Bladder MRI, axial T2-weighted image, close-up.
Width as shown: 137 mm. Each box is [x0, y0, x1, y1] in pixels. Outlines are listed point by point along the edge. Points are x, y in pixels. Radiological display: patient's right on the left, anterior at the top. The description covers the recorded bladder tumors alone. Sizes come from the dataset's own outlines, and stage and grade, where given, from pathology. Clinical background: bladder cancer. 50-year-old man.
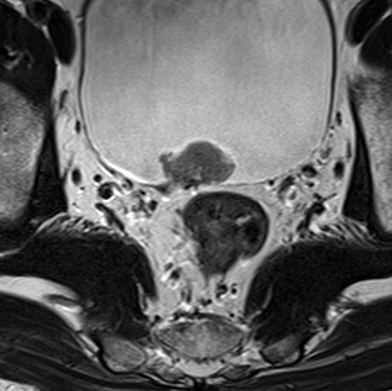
A bladder mass is seen; it measures 2.8 x 1.5 cm on this slice.
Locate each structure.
The bladder mass occupies box [157, 141, 235, 183].
Pathology recorded a high-grade, non-muscle-invasive tumor (pTa).